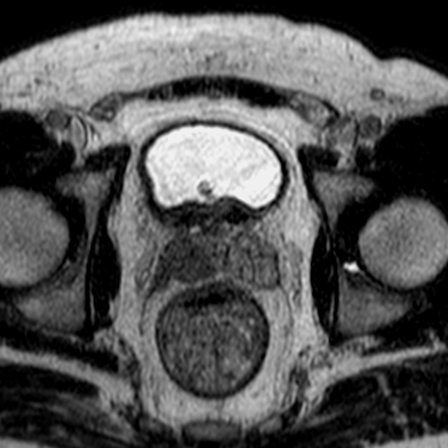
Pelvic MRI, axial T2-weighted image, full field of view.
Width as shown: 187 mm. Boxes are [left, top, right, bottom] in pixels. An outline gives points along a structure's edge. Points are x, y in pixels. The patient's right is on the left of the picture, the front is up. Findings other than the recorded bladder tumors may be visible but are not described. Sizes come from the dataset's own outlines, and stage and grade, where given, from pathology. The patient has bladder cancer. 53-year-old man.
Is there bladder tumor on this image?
A bladder mass is seen; it measures 1.1 x 0.7 cm on this slice.
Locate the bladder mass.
Box [196, 181, 215, 202].
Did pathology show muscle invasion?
Pathology result: pTa, non-invasive papillary carcinoma; low grade.